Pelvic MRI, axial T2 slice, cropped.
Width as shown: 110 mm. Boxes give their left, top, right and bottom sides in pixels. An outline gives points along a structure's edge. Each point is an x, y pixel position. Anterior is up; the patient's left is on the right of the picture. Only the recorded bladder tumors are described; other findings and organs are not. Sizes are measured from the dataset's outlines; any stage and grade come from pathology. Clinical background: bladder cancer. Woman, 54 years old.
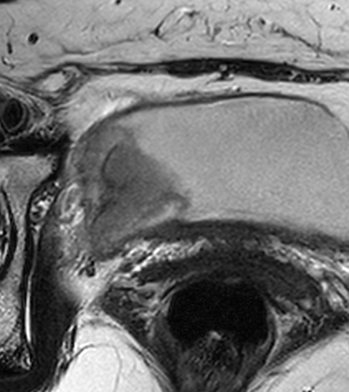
A bladder tumor on the patient's right measures 40 x 38 mm in this plane.
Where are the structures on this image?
The bladder tumor occupies outline (123, 126) (133, 131) (149, 157) (169, 171) (189, 204) (182, 212) (157, 209) (128, 233) (98, 243) (93, 222) (108, 200) (81, 176) (75, 149) (98, 133).
Recorded pathology: muscle-invasive, T2.